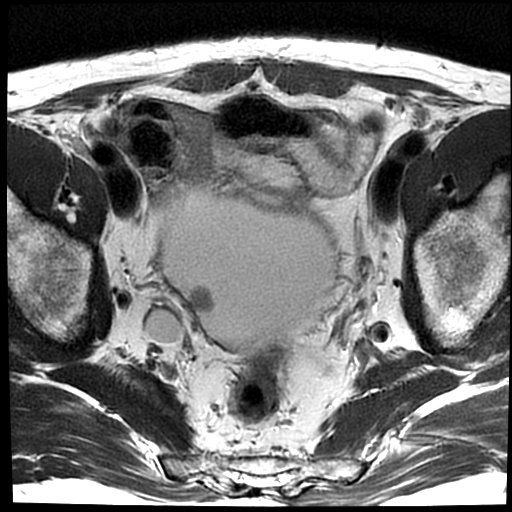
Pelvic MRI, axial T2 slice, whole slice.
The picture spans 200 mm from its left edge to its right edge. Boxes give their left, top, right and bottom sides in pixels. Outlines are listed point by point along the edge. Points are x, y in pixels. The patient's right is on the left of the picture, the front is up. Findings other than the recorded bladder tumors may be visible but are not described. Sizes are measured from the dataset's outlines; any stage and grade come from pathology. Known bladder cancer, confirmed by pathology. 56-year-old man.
A bladder mass to the patient's right of the midline measures 12 x 10 mm in this plane. This slice lies above its largest section.
[{"name": "bladder mass", "at": "box left=186, top=285, right=213, bottom=309"}]